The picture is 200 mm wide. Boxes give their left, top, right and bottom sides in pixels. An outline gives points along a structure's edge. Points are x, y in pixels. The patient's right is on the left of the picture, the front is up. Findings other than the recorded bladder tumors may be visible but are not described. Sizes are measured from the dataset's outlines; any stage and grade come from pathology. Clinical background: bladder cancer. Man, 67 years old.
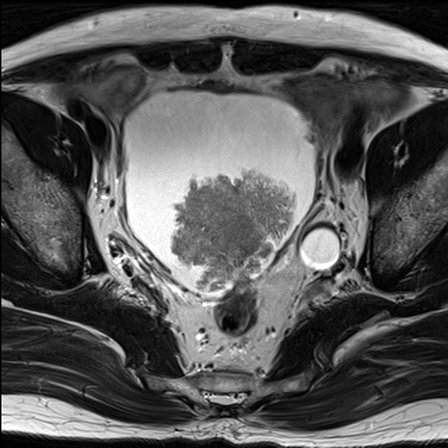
MRI of the bladder, axial T2 slice, full field of view.
There is a bladder tumor, 64 x 52 mm on this image.
[{"name": "bladder tumor", "at": "outline (249, 165) (289, 182) (294, 192) (293, 223) (261, 272) (252, 276) (244, 272) (231, 286) (216, 291) (196, 290) (203, 266) (186, 270) (165, 247) (172, 203) (192, 174) (235, 175)"}]
Recorded pathology: muscle-invasive, T4.